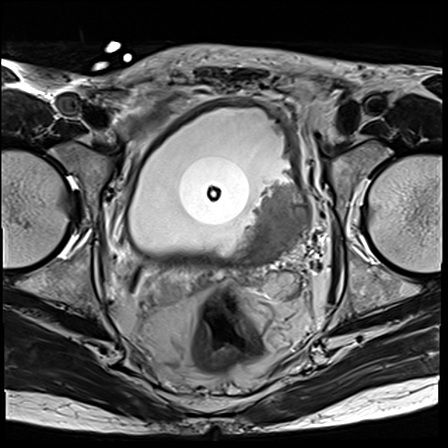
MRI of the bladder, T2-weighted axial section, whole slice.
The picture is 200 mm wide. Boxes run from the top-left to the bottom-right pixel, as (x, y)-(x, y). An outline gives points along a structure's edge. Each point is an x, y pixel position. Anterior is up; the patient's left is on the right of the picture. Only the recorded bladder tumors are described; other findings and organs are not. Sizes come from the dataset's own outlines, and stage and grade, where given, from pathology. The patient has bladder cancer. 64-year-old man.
Findings: There is a bladder mass to the patient's left of the midline, 48 x 33 mm on this image. It is larger on other slices.
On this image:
- Bladder mass: outline (261, 178) (289, 178) (304, 191) (311, 205) (307, 237) (275, 263) (230, 266) (224, 258) (251, 221)